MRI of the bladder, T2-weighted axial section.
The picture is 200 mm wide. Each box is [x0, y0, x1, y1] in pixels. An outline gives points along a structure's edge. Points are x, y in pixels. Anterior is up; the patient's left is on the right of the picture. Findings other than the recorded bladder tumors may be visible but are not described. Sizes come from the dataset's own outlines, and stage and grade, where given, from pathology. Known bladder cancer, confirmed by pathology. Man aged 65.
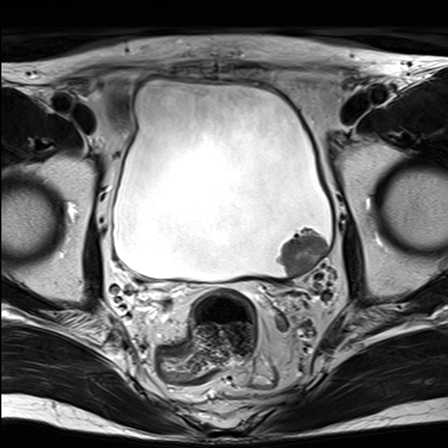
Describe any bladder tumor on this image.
A tumor is seen to the patient's left of the midline; it measures 25 x 20 mm on this slice.
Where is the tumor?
Box [276, 227, 329, 276].
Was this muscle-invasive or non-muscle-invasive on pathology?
On pathology this was non-muscle-invasive (T1, invading subepithelial connective tissue) and high grade.